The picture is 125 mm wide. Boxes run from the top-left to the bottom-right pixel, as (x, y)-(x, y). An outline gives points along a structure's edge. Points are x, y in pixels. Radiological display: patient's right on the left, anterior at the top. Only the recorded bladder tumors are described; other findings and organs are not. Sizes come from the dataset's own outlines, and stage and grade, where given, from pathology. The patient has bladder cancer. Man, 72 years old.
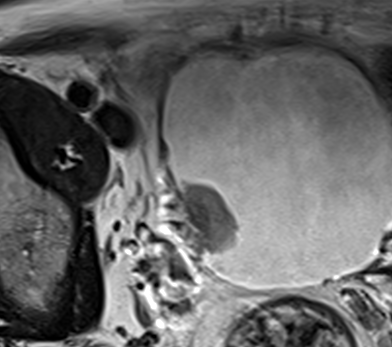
MRI of the pelvis, axial T2-weighted image, magnified view.
[{"name": "bladder mass", "at": "outline (180, 178) (214, 186) (227, 210) (237, 218) (239, 227) (235, 243) (229, 249) (206, 253) (194, 243) (194, 229) (184, 216)"}]
A bladder mass is seen to the patient's right of the midline; it measures 28 x 17 mm on this slice.
On pathology this was non-muscle-invasive (T1, invading subepithelial connective tissue) and high grade.